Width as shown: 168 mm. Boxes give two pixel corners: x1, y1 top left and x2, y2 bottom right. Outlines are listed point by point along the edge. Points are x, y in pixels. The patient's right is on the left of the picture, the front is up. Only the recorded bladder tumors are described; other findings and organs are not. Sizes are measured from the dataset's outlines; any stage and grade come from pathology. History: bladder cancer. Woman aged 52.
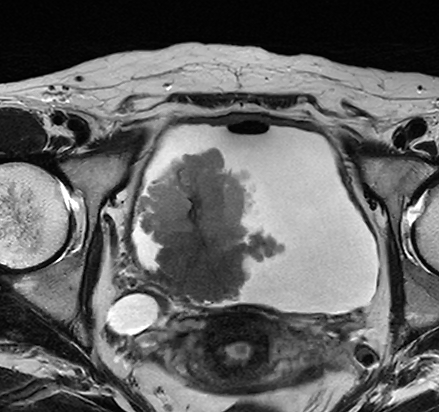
Pelvic MRI, axial T2-weighted image, close-up.
The tumor is seen at box x1=137 y1=146 x2=287 y2=303.
A tumor measures 61 x 59 mm in this plane.
Pathology: muscle-invasive bladder cancer, pT2, high grade.